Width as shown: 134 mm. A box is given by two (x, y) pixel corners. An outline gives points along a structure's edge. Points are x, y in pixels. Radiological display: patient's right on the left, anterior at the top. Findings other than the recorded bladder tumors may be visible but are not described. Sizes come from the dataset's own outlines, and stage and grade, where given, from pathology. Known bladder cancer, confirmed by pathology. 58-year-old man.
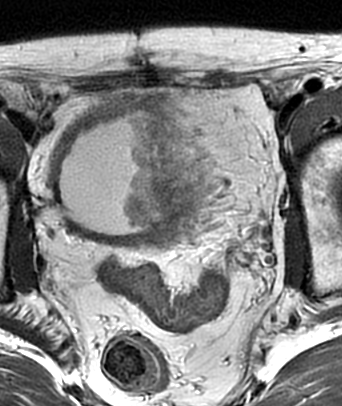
MRI of the bladder, axial T2 slice, magnified view.
There is a bladder mass, 4.6 x 3.1 cm on this image.
The bladder mass lies at box (125, 113)-(195, 227).
Pathology: muscle-invasive bladder cancer, pT2, high grade.